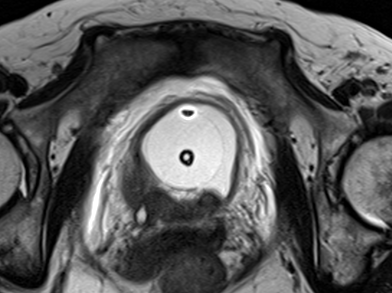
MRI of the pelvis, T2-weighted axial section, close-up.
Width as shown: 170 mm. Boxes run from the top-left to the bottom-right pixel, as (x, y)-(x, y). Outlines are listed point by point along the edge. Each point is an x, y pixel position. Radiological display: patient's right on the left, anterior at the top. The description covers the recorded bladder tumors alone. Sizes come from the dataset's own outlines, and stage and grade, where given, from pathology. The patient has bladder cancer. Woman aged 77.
Findings: A bladder tumor measures 48 x 26 mm in this plane. This slice lies below its largest section.
Positions:
- Bladder tumor: outline (133, 149) (141, 150) (141, 154) (163, 183) (176, 193) (193, 193) (199, 187) (215, 187) (222, 192) (225, 199) (222, 209) (197, 223) (164, 222) (150, 218) (143, 203) (138, 205) (137, 212) (133, 210) (128, 197) (121, 190) (123, 161)